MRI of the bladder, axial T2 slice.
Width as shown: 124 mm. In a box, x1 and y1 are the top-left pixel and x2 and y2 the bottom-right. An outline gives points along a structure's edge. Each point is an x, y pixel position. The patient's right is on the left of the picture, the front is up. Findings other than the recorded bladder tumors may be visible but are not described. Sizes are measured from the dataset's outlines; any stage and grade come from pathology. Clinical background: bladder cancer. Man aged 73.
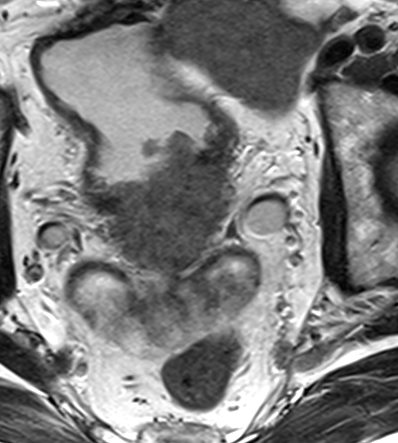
There is a bladder tumor, 45 x 40 mm on this image.
[{"name": "bladder tumor", "at": "outline 180,130 194,136 196,153 213,157 223,171 222,208 216,232 196,261 182,270 155,270 113,244 105,217 118,202 101,196 97,189 143,180 162,158 146,155 144,143 165,142"}]
Pathology result: pT3, invading perivesical tissue; high grade.